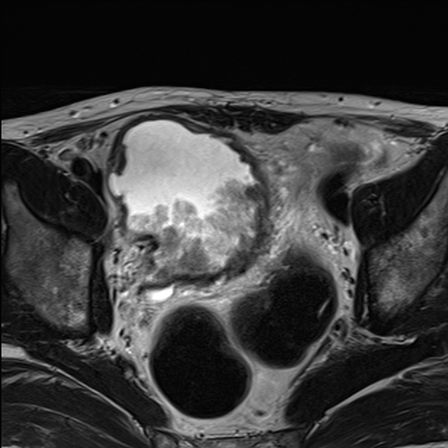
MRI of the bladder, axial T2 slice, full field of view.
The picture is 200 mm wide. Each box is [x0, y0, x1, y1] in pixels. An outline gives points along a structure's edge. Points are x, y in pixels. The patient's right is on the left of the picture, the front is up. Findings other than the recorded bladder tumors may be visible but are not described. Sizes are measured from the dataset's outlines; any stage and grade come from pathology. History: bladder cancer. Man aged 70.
A mass is seen; it measures 66 x 47 mm on this slice.
The mass occupies outline 245,174 255,179 244,191 255,203 255,235 244,231 240,247 214,270 178,272 165,283 149,282 158,242 149,233 129,230 129,216 150,212 177,196 196,205 200,216 216,184.
On pathology this was non-muscle-invasive (Ta, non-invasive papillary carcinoma) and high grade.